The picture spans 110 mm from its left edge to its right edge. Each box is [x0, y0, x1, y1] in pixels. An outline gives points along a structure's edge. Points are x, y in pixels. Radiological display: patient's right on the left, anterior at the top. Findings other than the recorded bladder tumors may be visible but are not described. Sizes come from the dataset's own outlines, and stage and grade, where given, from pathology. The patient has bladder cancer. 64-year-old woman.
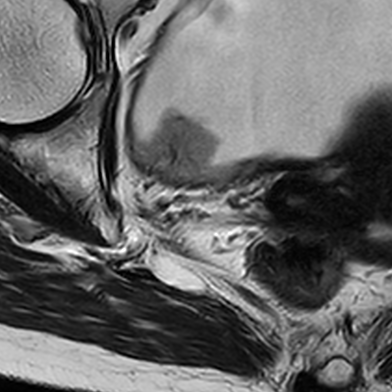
Pelvic MRI, axial T2 slice, cropped.
A bladder tumor to the patient's right of the midline measures 2.7 x 2.1 cm in this plane.
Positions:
- Bladder tumor: outline 166,108 184,114 225,138 201,175 166,175 145,167 132,154 130,149 151,136 154,117
On pathology this was non-muscle-invasive (T1, invading subepithelial connective tissue) and high grade.